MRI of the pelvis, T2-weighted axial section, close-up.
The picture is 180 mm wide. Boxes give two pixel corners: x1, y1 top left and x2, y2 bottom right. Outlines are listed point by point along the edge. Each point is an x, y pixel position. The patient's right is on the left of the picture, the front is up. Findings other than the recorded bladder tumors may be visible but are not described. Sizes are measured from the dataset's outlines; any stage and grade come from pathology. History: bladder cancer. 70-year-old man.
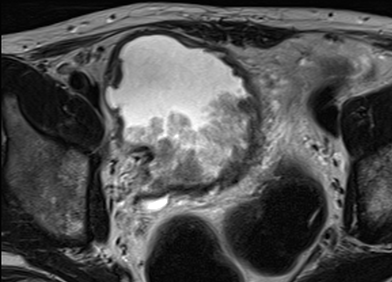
There is a bladder mass, 6.7 x 4.7 cm on this image.
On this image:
- Bladder mass: box x1=124 y1=87 x2=248 y2=193
Pathology result: pTa, non-invasive papillary carcinoma; high grade.